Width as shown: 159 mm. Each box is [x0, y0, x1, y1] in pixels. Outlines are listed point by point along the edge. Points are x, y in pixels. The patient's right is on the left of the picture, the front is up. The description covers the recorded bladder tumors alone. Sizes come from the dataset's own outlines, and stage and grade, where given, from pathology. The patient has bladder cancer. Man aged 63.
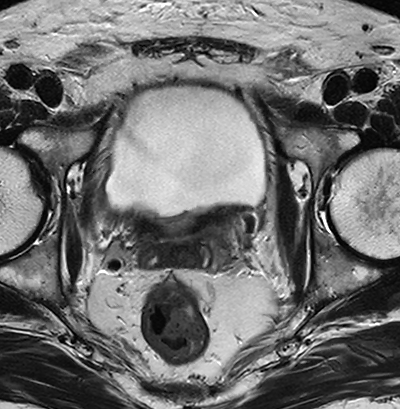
MRI of the pelvis, axial T2 slice, cropped.
There is a mass, 52 x 15 mm on this image. It is larger on other slices.
The mass lies at outline 127,204 155,209 161,217 214,204 250,204 254,209 205,231 173,238 147,238 136,233 124,219.